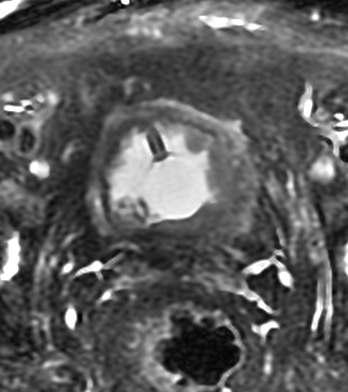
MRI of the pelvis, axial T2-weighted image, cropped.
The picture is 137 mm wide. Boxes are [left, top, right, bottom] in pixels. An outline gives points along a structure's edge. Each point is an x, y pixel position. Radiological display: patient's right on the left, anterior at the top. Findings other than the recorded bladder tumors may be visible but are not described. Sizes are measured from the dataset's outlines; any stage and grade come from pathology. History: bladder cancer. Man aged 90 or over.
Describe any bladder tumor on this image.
A bladder mass is seen to the patient's left of the midline; it measures 51 x 35 mm on this slice.
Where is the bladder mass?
Box [185, 119, 256, 243].
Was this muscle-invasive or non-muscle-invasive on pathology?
Pathology recorded a high-grade, muscle-invasive tumor (pT3).